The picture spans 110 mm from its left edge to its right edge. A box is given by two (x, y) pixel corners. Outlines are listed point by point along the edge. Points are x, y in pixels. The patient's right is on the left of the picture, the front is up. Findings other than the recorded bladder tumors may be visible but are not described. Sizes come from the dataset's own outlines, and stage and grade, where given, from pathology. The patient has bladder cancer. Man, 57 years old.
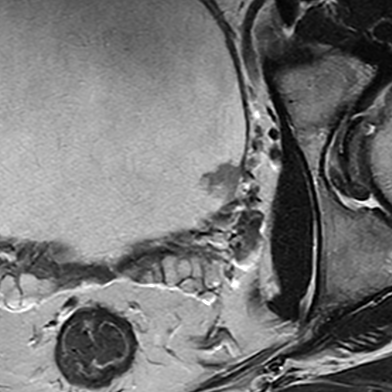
MRI of the bladder, T2-weighted axial section, cropped.
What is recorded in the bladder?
A bladder tumor on the patient's left measures 1.3 x 1.0 cm in this plane.
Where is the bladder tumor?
Box (197, 163)-(241, 198).
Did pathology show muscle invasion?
On pathology this was non-muscle-invasive (Ta, non-invasive papillary carcinoma) and low grade.